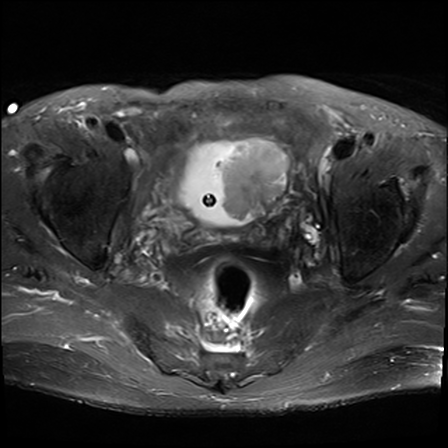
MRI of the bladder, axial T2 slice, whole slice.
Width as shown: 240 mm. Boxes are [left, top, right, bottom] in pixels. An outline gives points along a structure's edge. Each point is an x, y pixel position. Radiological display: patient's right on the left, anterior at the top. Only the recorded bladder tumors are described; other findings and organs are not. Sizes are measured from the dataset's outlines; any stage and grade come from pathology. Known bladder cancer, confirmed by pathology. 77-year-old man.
A mass is seen to the patient's left of the midline; it measures 4.7 x 3.8 cm on this slice.
The mass lies at box [220, 139, 286, 217].
Pathology: muscle-invasive bladder cancer, pT4, high grade.